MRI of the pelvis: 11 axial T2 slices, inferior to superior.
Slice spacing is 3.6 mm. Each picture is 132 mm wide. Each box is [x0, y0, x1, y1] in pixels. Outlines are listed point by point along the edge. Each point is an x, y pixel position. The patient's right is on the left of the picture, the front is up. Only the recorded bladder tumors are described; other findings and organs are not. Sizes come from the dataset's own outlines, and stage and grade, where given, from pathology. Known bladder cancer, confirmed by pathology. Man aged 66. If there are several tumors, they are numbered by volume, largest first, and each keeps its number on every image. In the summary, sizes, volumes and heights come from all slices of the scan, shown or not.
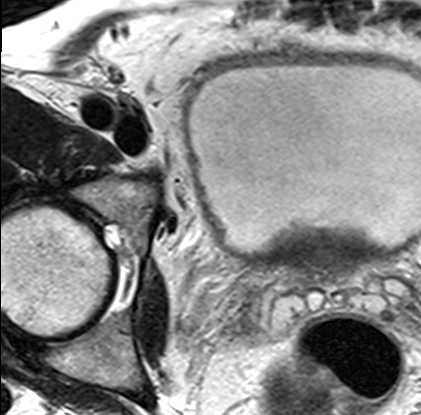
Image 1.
This image lies below the recorded tumor.
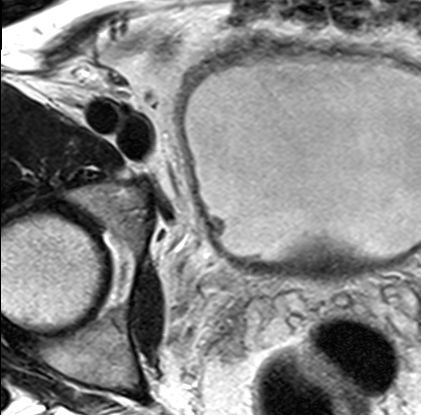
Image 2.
A mass is seen to the patient's right of the midline; it measures 8 x 5 mm on this slice. This slice lies below its largest section. Position: mass box [209, 217, 223, 242].
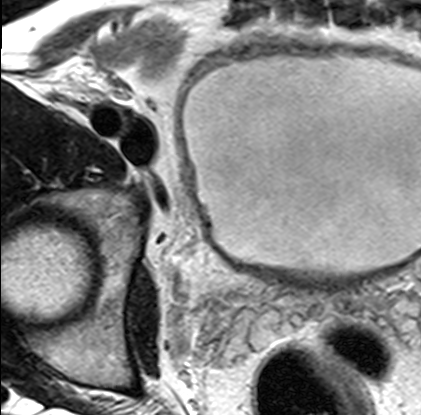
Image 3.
A mass on the patient's right measures 27 x 7 mm in this plane. This slice lies below its largest section. Position: mass outline 183,155 193,164 196,194 205,206 212,226 202,238 199,215 179,175 179,165.
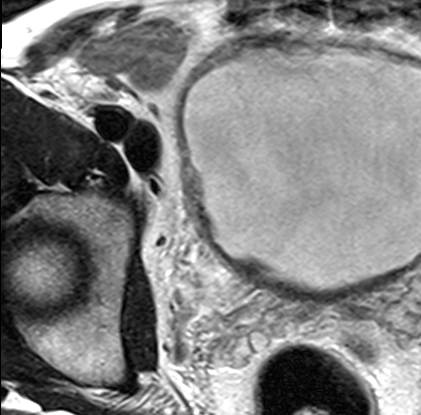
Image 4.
There is a mass to the patient's right of the midline, 29 x 8 mm on this image. This slice lies below its largest section. Position: mass outline 183,158 191,162 195,173 200,216 205,220 213,236 213,242 209,245 204,244 195,234 178,198 180,165.
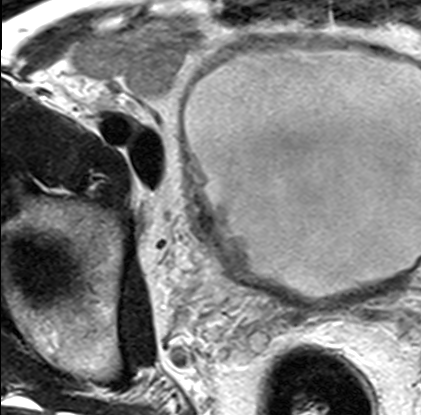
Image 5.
A mass is seen to the patient's right of the midline; it measures 49 x 15 mm on this slice. Position: mass outline 184,147 195,148 207,166 211,202 222,212 227,234 244,237 247,262 253,272 262,277 261,284 237,279 224,272 200,246 182,207 179,193 179,160.
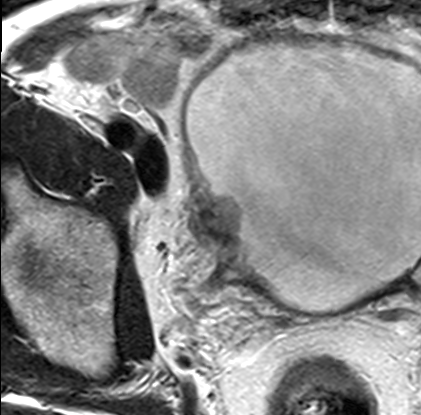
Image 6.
A mass to the patient's right of the midline measures 52 x 18 mm in this plane. Position: mass outline 186,146 189,146 213,190 233,197 238,202 239,251 246,263 268,283 265,290 241,283 231,270 217,265 193,238 192,214 183,202 188,196 188,184 183,173.
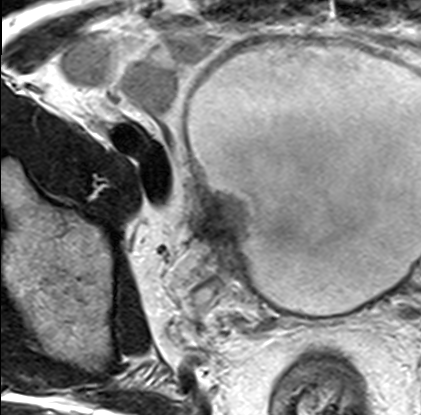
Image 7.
A mass on the patient's right measures 42 x 19 mm in this plane. Position: mass box [186, 154, 250, 275].
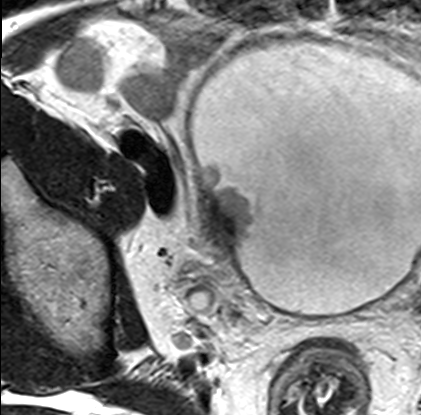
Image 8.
A mass to the patient's right of the midline measures 29 x 18 mm in this plane. Position: mass box [194, 163, 250, 251].
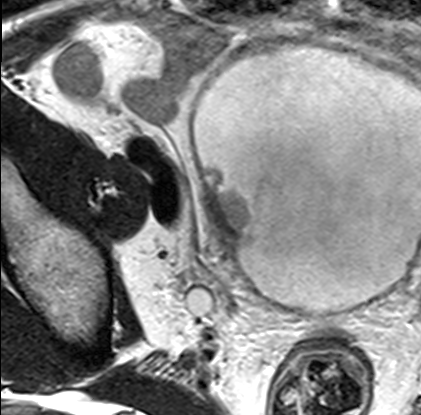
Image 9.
A mass on the patient's right measures 30 x 17 mm in this plane. Position: mass box [201, 166, 250, 258].
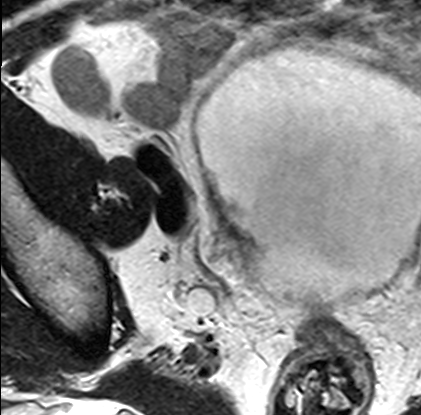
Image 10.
A mass to the patient's right of the midline measures 35 x 14 mm in this plane. Position: mass outline 203,165 214,172 230,220 256,239 260,247 261,253 256,259 251,259 240,271 231,267 223,251 213,249 212,204.
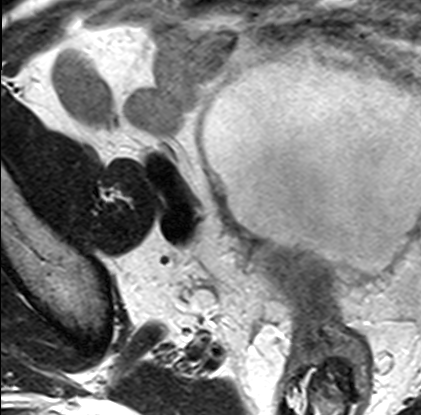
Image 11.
The slice passes just above the recorded tumor.
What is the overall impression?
- A single bladder tumor is recorded.
- The tumor: 52 x 18 x 32 mm to the patient's right of the midline, about 9 mL; largest cross-section at or near image 6.
- Pathology: muscle-invasive bladder cancer, pT3, high grade.